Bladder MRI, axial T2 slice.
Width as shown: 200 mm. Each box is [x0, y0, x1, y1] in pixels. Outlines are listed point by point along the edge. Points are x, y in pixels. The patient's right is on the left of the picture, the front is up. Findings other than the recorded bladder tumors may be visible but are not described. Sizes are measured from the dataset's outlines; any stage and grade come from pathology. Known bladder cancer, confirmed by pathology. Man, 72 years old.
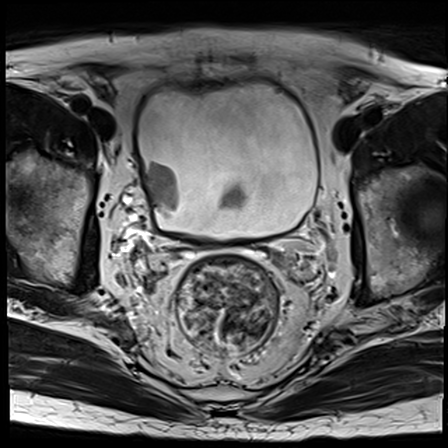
A bladder tumor on the patient's right measures 2.8 x 1.5 cm in this plane.
The bladder tumor is seen at outline 151,161 164,167 170,167 175,175 178,207 175,210 168,210 172,216 170,219 164,219 161,216 147,193 144,177 149,174.
Pathology recorded a high-grade, non-muscle-invasive tumor (pT1).